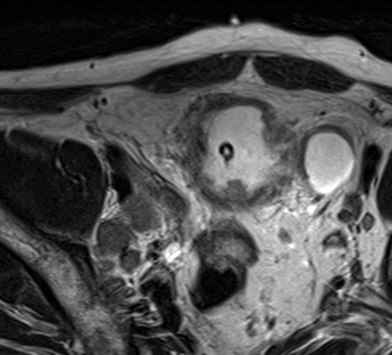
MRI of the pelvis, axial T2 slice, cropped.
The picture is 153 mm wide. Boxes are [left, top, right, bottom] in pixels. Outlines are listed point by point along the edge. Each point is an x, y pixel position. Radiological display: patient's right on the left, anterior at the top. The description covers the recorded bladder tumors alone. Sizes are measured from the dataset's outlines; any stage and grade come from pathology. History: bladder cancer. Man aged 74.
There is a tumor, 14 x 10 mm on this image. This slice lies above its largest section.
The tumor is seen at box [214, 179, 248, 202].